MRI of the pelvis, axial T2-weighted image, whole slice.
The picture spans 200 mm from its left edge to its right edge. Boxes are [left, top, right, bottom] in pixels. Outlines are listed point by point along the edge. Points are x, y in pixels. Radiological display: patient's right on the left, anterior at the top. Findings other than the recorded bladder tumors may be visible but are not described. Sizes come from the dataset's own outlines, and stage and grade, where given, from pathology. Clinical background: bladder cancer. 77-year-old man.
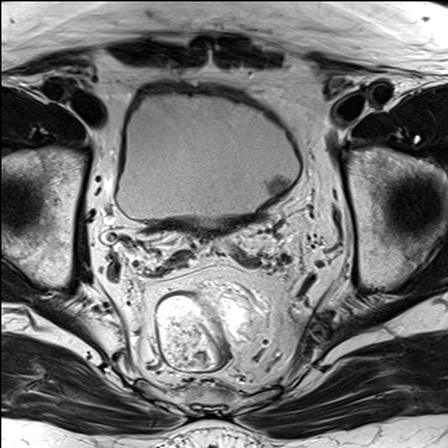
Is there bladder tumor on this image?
There is a bladder mass on the patient's left, 1.5 x 1.1 cm on this image.
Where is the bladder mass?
Box [259, 172, 292, 196].
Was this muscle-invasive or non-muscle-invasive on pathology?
Pathology recorded a low-grade, non-muscle-invasive tumor (pTa).